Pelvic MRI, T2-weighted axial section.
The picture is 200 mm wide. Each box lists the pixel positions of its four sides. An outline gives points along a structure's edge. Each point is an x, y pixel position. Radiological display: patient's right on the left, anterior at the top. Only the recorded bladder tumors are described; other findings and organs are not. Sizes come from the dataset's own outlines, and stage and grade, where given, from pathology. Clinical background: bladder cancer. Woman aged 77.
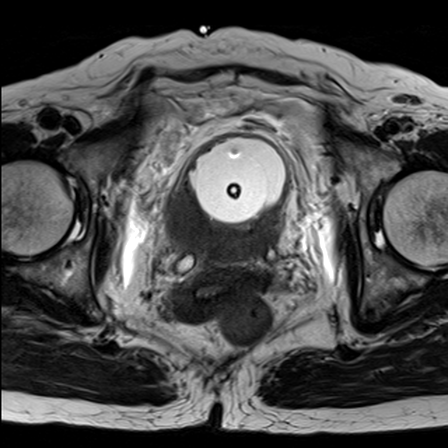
On this image:
- Bladder mass: outline (185, 177) (206, 213) (216, 220) (244, 219) (268, 203) (284, 200) (284, 219) (277, 245) (273, 248) (269, 241) (261, 259) (233, 265) (210, 265) (188, 249) (168, 247) (161, 226) (161, 200) (170, 188)
There is a bladder mass, 5.8 x 4.6 cm on this image.
Pathology: muscle-invasive bladder cancer, pT4, high grade.